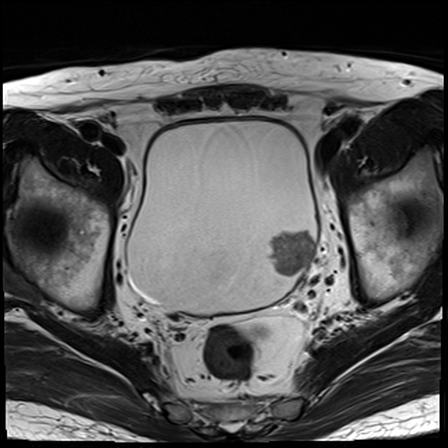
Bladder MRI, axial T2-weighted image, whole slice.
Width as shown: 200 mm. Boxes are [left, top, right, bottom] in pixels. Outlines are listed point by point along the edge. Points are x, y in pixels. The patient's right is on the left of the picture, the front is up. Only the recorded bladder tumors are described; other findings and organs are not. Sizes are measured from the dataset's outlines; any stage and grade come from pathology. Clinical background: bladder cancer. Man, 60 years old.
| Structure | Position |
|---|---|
| bladder mass | box [266, 228, 315, 276] |
A bladder mass is seen on the patient's left; it measures 25 x 21 mm on this slice.
Pathology recorded a low-grade, non-muscle-invasive tumor (pTa).